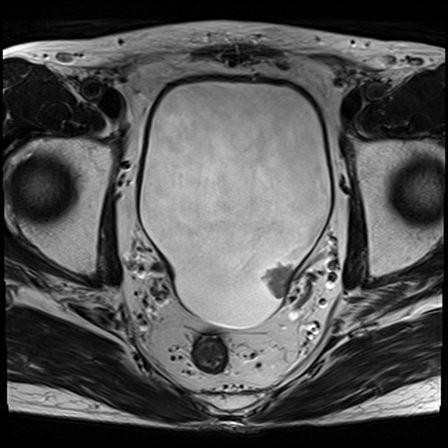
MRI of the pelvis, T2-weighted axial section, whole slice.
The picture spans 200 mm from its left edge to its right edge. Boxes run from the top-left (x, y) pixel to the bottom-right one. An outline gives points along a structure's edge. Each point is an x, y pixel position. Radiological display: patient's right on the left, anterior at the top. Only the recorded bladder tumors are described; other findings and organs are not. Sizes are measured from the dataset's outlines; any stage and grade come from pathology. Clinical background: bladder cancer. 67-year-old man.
The mass is seen at box (262, 262) to (293, 297).
A mass is seen on the patient's left; it measures 17 x 13 mm on this slice.
On pathology this was non-muscle-invasive (Ta, non-invasive papillary carcinoma) and low grade.